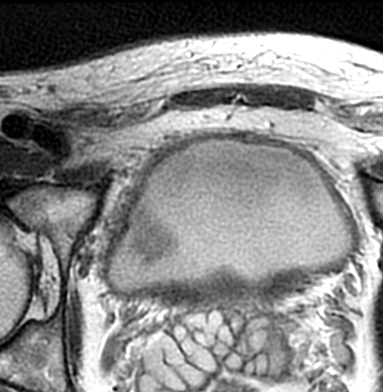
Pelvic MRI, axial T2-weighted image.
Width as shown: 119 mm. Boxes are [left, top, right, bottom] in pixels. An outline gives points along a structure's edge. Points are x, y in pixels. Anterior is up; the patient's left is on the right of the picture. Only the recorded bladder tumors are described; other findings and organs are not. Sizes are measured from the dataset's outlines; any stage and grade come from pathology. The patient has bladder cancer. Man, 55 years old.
A bladder mass to the patient's right of the midline measures 21 x 16 mm in this plane.
The bladder mass is seen at box [128, 203, 180, 266].
Pathology result: pTa, non-invasive papillary carcinoma; high grade.